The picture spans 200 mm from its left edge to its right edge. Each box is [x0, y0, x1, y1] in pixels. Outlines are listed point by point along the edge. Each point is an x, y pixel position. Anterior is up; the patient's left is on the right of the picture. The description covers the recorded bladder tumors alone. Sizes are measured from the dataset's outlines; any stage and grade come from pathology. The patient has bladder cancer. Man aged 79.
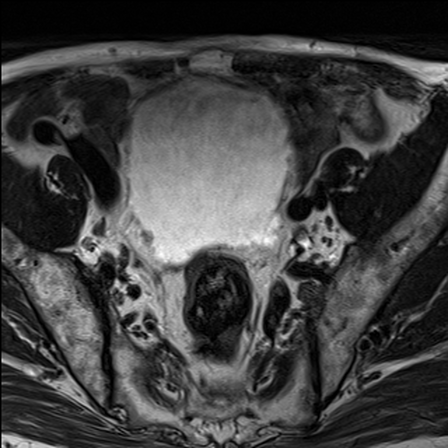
Pelvic MRI, axial T2 slice, full field of view.
Findings: A tumor on the patient's right measures 8 x 5 mm in this plane. This slice lies above its largest section.
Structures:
- Tumor: box [141, 230, 153, 245]